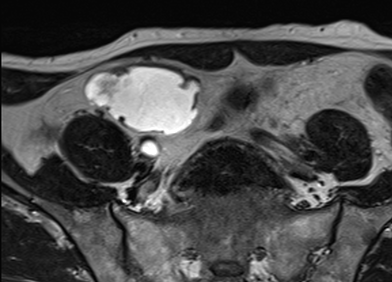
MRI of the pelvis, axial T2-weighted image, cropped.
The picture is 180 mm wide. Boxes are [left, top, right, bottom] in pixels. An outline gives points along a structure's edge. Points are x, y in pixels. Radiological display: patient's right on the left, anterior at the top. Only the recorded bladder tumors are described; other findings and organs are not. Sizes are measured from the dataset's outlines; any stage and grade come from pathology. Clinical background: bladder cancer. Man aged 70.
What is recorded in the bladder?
There are two recorded tumor areas on this image, sized in this plane. Area 1: 13 x 11 mm to the patient's right of the midline. Area 2: 7 x 6 mm to the patient's right of the midline.
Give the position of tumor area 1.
Box [95, 75, 119, 98].
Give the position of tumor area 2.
Box [121, 73, 132, 85].
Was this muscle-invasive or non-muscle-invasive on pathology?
Pathology: non-muscle-invasive bladder cancer, pTa, high grade.